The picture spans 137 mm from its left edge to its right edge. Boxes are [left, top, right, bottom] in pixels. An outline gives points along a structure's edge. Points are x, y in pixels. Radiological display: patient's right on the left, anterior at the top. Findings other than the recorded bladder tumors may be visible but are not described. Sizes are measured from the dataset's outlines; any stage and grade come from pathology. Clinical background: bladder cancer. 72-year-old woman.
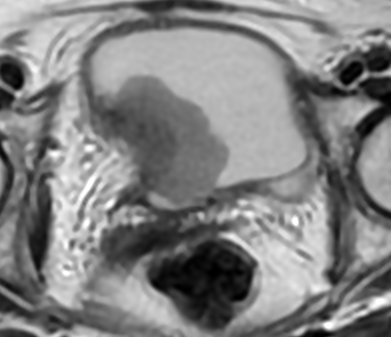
Pelvic MRI, axial T2 slice, close-up.
Findings: A bladder mass measures 5.2 x 4.2 cm in this plane.
Structures:
- Bladder mass: outline 131,79 157,79 201,109 205,129 227,145 213,185 183,199 149,187 139,195 117,193 141,183 137,165 117,141 95,135 93,113 99,97 117,99
On pathology this was muscle-invasive (T2, invading muscle) and high grade.